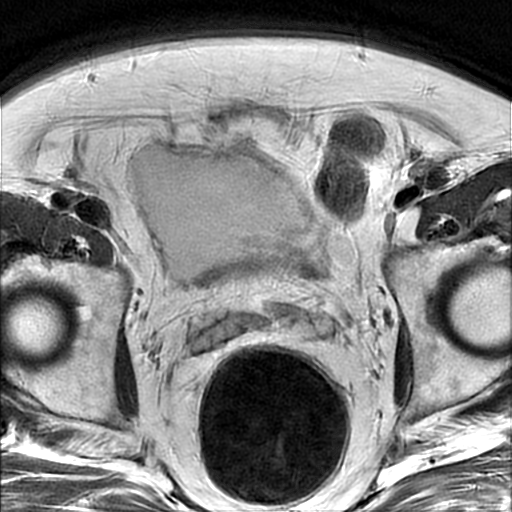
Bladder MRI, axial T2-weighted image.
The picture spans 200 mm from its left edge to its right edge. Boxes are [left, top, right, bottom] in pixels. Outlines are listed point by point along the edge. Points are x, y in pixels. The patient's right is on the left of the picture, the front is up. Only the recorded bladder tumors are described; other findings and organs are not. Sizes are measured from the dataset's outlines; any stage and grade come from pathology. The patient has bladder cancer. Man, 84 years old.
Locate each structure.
The bladder tumor is seen at box [240, 233, 301, 254].
A bladder tumor measures 2.5 x 1.0 cm in this plane.
Pathology: non-muscle-invasive bladder cancer, pT1, high grade.